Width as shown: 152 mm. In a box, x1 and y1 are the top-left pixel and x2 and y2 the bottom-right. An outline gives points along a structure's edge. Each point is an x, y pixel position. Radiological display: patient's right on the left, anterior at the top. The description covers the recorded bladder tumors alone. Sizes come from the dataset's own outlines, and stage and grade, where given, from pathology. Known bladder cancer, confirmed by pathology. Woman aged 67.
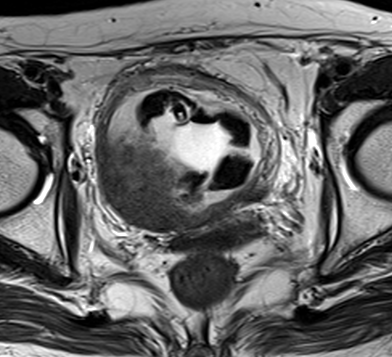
Pelvic MRI, T2-weighted axial section, magnified view.
Findings: There is a bladder tumor mainly on the patient's right, 67 x 38 mm on this image.
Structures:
- Bladder tumor: outline 100,119 111,131 156,134 172,155 177,192 188,203 203,206 240,190 253,174 256,180 237,208 208,230 145,232 119,221 100,196 94,132
Pathology: muscle-invasive bladder cancer, pT4, high grade.